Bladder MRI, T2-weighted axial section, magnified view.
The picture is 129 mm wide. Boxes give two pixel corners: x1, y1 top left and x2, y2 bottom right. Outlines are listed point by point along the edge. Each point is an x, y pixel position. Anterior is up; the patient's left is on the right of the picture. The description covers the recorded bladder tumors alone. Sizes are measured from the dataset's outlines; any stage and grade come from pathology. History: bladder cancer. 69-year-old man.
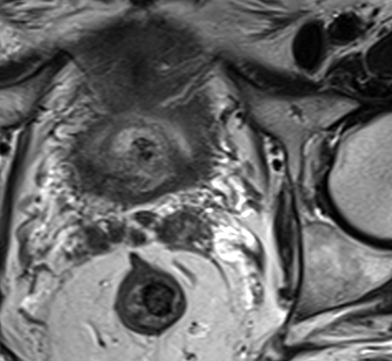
Findings: A mass is seen; it measures 12 x 12 mm on this slice. It is larger on other slices.
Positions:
- Mass: box x1=127 y1=138 x2=159 y2=168